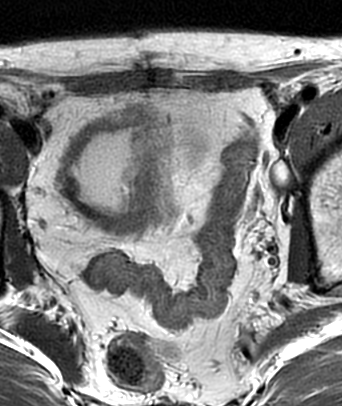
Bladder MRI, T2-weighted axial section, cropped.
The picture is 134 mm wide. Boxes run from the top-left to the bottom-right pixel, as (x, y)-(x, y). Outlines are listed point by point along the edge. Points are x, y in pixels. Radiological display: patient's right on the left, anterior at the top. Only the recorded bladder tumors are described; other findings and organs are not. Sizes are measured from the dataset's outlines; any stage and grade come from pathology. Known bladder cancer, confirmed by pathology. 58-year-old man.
[{"name": "bladder tumor", "at": "outline (138, 128) (149, 138) (156, 157) (156, 192) (147, 203) (134, 202) (122, 182)"}]
A bladder tumor measures 30 x 15 mm in this plane. Its largest section is on another slice.